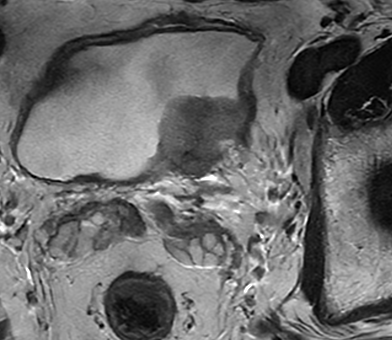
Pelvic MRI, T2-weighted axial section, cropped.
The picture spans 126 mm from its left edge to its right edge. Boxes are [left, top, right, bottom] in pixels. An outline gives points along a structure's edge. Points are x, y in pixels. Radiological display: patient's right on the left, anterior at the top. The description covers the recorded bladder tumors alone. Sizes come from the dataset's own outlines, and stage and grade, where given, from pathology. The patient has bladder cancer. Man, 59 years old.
Findings: There is a tumor, 41 x 26 mm on this image.
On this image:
- Tumor: outline 177,95 241,98 246,103 242,129 236,138 219,143 218,160 202,171 170,166 144,176 162,132 166,108
Pathology recorded a high-grade, muscle-invasive tumor (pT3).